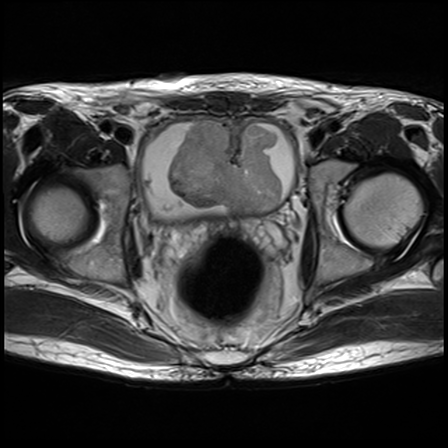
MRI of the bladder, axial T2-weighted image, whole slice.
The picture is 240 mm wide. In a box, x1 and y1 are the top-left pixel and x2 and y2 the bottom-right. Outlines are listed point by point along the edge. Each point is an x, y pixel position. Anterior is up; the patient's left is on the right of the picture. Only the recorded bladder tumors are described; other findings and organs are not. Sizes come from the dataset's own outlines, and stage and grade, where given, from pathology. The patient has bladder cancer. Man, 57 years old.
Tumor: outline 191,116 256,119 263,129 273,132 275,144 263,151 279,182 282,202 266,213 241,214 231,214 227,206 193,210 184,205 167,175 171,158 192,125 185,119.
There is a tumor, 69 x 62 mm on this image.
Pathology result: pT2, invading muscle; low grade.